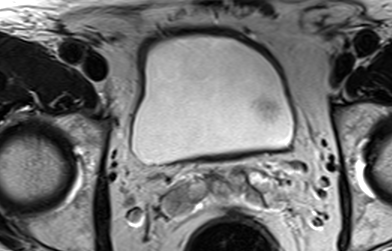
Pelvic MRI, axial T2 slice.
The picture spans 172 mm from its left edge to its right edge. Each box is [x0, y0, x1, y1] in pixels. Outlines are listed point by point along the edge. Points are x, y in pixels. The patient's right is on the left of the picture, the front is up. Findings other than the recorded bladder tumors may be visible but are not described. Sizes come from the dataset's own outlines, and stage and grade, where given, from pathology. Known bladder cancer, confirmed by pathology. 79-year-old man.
A bladder mass on the patient's left measures 16 x 13 mm in this plane. It is larger on other slices.
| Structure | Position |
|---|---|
| bladder mass | outline 258,95 264,95 267,98 275,99 284,113 278,116 272,125 260,119 255,114 255,108 251,107 |